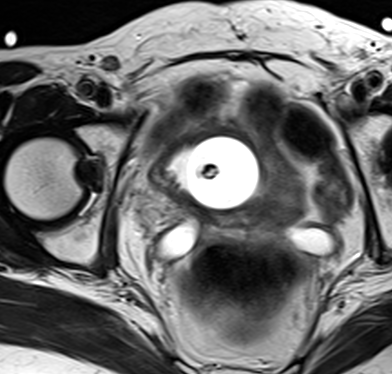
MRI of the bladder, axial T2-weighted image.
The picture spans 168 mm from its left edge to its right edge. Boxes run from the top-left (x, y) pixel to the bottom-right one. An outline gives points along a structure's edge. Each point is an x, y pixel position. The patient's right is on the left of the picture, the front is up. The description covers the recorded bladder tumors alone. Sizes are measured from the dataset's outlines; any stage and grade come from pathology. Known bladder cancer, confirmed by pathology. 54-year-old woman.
A mass is seen; it measures 4.5 x 3.8 cm on this slice. Its largest section is on another slice.
The mass is seen at outline 234,122 249,129 267,147 279,165 279,182 276,200 265,214 245,223 230,223 212,218 205,212 203,207 196,200 209,209 232,209 250,196 259,178 258,162 249,145 234,129.